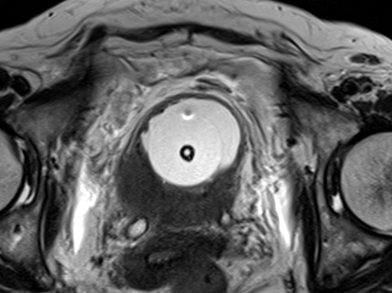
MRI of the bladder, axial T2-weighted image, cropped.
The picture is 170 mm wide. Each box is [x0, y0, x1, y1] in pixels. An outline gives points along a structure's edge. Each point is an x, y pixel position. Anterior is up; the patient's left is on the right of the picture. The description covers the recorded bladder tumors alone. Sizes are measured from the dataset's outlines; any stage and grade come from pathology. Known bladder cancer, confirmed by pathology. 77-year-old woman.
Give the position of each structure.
Bladder mass: outline 137,138 159,176 169,183 197,182 222,166 239,163 239,182 232,209 228,212 223,205 215,223 186,229 163,229 140,213 120,210 113,189 113,163 121,150.
A bladder mass measures 5.8 x 4.6 cm in this plane.
Recorded pathology: muscle-invasive, T4.